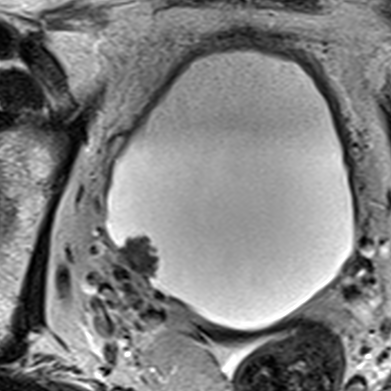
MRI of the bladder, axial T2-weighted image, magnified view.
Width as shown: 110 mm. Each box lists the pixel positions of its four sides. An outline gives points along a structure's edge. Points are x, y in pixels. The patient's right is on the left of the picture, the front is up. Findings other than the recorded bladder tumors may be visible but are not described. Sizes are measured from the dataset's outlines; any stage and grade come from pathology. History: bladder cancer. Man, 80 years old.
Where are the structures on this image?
Bladder tumor: box left=120, top=232, right=157, bottom=280.
There is a bladder tumor on the patient's right, 14 x 11 mm on this image.
Recorded pathology: muscle-invasive, T2.